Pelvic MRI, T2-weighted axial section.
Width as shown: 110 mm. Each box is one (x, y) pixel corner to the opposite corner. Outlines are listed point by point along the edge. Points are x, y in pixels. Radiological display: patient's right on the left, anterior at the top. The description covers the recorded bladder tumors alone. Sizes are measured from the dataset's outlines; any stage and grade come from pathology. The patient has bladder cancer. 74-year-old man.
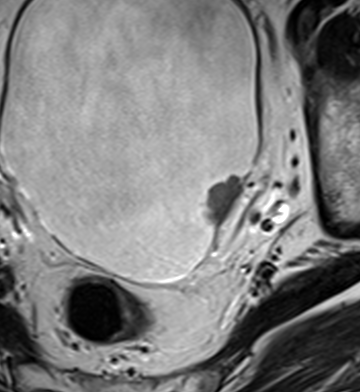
A bladder mass on the patient's left measures 18 x 10 mm in this plane.
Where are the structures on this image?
Bladder mass: box (199, 172) to (241, 227).
Recorded pathology: muscle-invasive, T3.